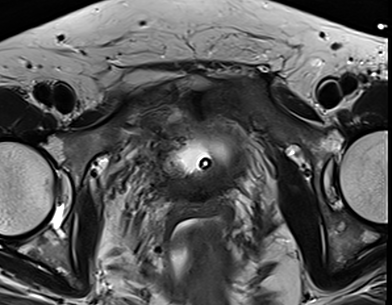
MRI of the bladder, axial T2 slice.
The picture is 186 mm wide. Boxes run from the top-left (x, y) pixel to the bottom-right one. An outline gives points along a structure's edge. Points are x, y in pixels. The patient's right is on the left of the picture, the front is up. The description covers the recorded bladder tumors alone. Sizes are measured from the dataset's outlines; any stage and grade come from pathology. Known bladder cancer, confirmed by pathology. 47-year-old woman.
There is a bladder mass, 14 x 11 mm on this image. This slice lies below its largest section.
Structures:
- Bladder mass: box (166, 153) to (188, 175)